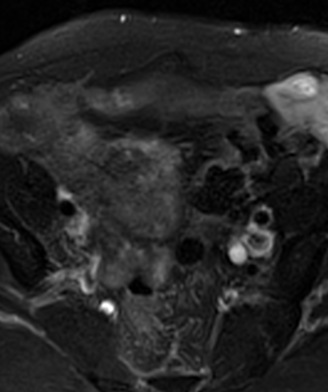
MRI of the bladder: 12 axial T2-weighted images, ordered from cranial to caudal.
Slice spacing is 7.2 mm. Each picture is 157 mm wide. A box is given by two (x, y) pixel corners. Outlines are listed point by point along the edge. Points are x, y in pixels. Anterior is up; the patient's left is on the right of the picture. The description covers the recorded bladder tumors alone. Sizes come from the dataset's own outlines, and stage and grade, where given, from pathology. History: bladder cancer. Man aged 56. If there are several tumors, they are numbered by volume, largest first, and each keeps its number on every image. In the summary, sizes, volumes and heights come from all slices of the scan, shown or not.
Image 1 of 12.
This image lies above the recorded tumor.
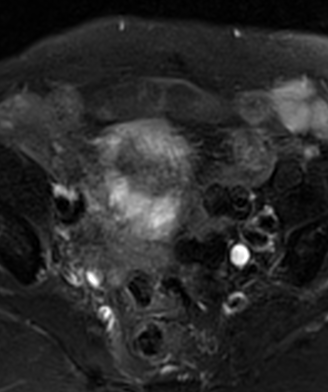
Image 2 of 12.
There is a mass, 38 x 30 mm on this image. It is larger on other slices. Position: mass box (116, 134)-(192, 194).
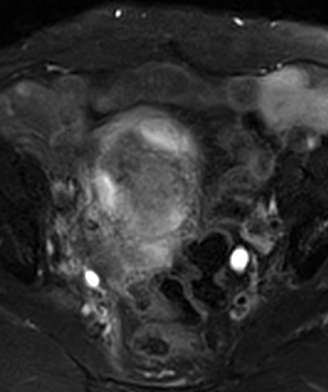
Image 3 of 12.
A mass measures 52 x 46 mm in this plane. This slice lies above its largest section. Position: mass box (101, 131)-(197, 236).
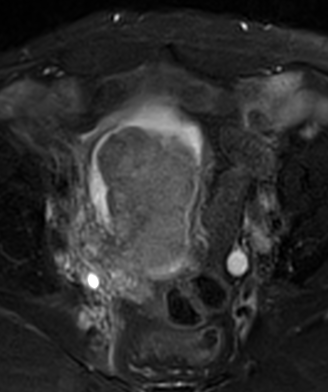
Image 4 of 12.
There is a mass, 74 x 56 mm on this image. Position: mass box (96, 124)-(197, 271).
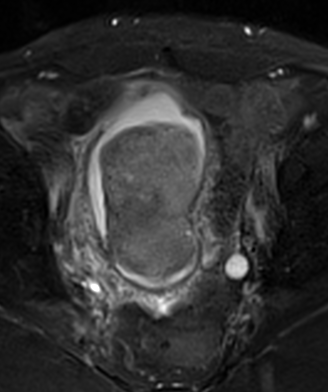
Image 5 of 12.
A mass measures 77 x 55 mm in this plane. Position: mass box (99, 119)-(199, 276).
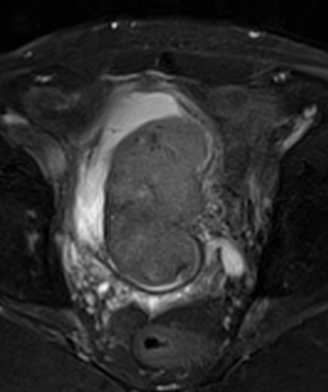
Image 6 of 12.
A mass measures 82 x 53 mm in this plane. Position: mass box (101, 119)-(209, 286).
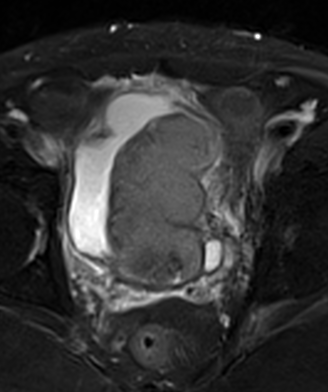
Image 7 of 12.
A mass is seen; it measures 86 x 61 mm on this slice. Position: mass box (104, 111)-(219, 281).
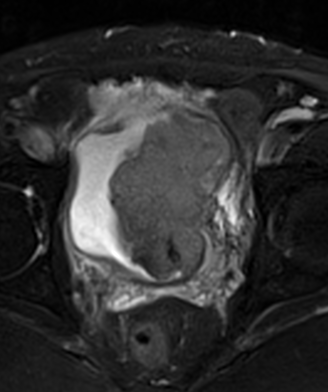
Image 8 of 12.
A mass measures 86 x 61 mm in this plane. Position: mass box (106, 104)-(236, 281).
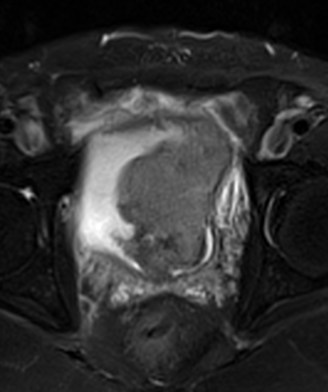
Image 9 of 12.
There is a mass, 84 x 51 mm on this image. Position: mass box (116, 114)-(227, 281).
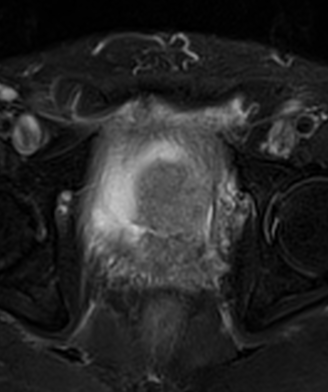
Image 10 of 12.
A mass is seen; it measures 62 x 47 mm on this slice. Position: mass box (129, 156)-(217, 274).
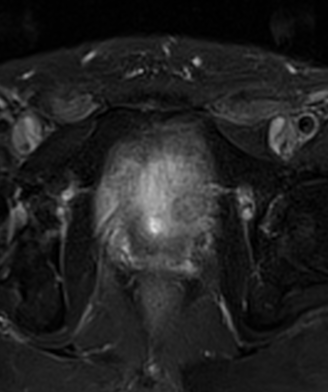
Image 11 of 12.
There is a mass, 35 x 22 mm on this image. This slice lies below its largest section. Position: mass box (156, 181)-(207, 244).
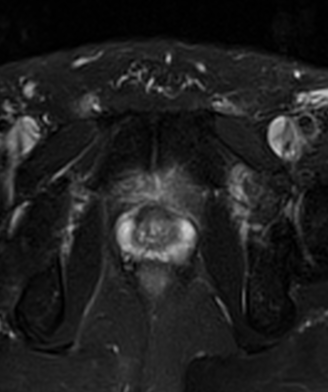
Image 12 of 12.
The slice passes just below the recorded tumor.
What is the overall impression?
There is one recorded bladder tumor. The tumor: 86 x 61 x 72 mm, about 171 mL; largest cross-section at or near image 7. Pathology result: pT2, invading muscle; high grade.